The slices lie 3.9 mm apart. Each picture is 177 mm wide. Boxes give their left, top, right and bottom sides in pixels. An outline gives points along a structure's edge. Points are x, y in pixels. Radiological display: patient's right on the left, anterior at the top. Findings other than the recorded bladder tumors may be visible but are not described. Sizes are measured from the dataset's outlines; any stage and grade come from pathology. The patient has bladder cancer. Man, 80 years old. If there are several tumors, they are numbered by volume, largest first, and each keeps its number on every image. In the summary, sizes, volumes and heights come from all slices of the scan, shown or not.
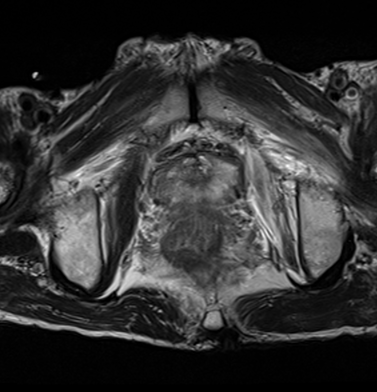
MRI of the pelvis: 15 axial T2 slices, caudal to cranial.
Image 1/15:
This image lies below the recorded tumor.
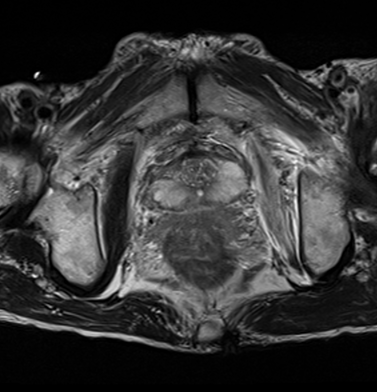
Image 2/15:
There is a mass, 5.2 x 3.0 cm on this image. It is larger on other slices. Position: mass box left=139, top=196, right=247, bottom=247.
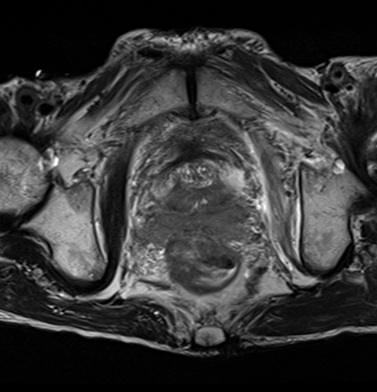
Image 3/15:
There is a mass, 6.4 x 2.9 cm on this image. It is larger on other slices. Position: mass box left=129, top=187, right=265, bottom=253.
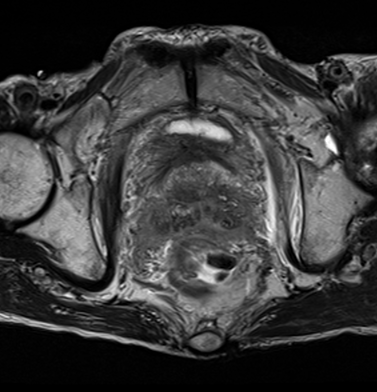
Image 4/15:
There is a mass, 6.8 x 5.0 cm on this image. Its largest section is on another slice. Position: mass box left=125, top=172, right=263, bottom=267.
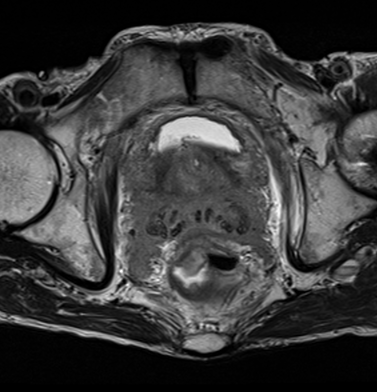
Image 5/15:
A mass is seen; it measures 8.6 x 7.7 cm on this slice. Position: mass box left=119, top=147, right=277, bottom=282.
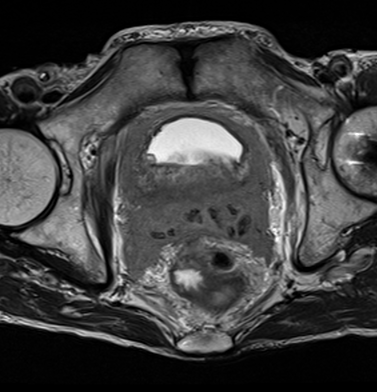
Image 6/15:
A mass measures 9.6 x 9.5 cm in this plane. Position: mass box left=115, top=104, right=277, bottom=279.
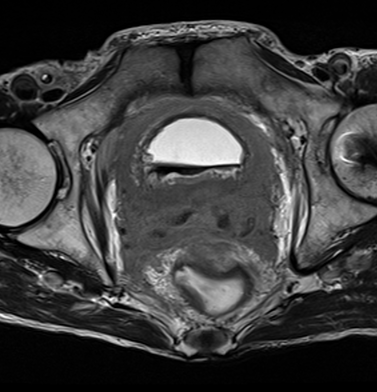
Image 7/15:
There is a mass, 11.0 x 9.6 cm on this image. Position: mass box left=100, top=88, right=282, bottom=315.
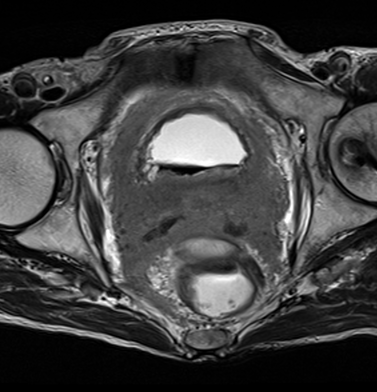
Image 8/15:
A mass is seen; it measures 11.0 x 9.6 cm on this slice. Position: mass box left=100, top=88, right=287, bottom=315.
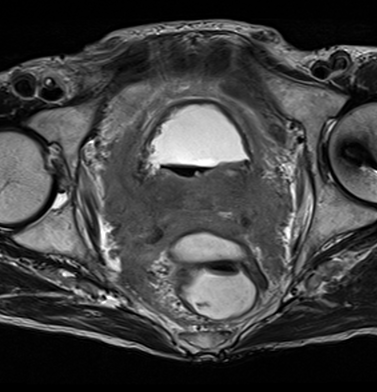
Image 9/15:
A mass measures 10.5 x 9.1 cm in this plane. Position: mass box left=99, top=124, right=293, bottom=309.
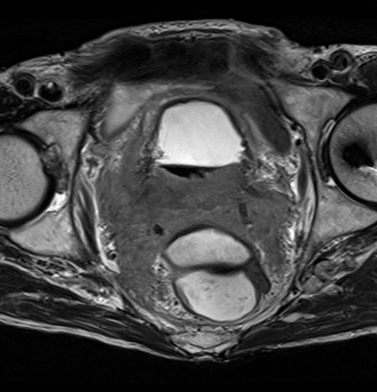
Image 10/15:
A mass measures 9.9 x 8.9 cm in this plane. Position: mass box left=99, top=132, right=299, bottom=311.
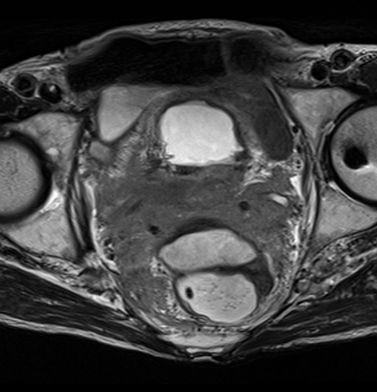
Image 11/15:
A mass is seen; it measures 9.9 x 7.7 cm on this slice. Position: mass box left=95, top=151, right=305, bottom=314.
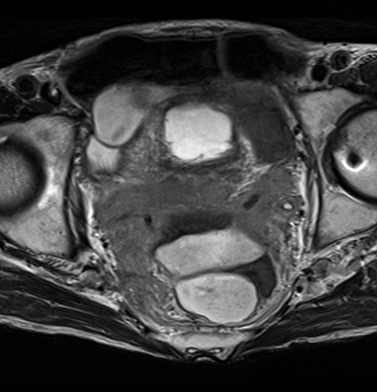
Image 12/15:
There is a mass, 10.4 x 8.9 cm on this image. Position: mass box left=89, top=119, right=301, bottom=310.
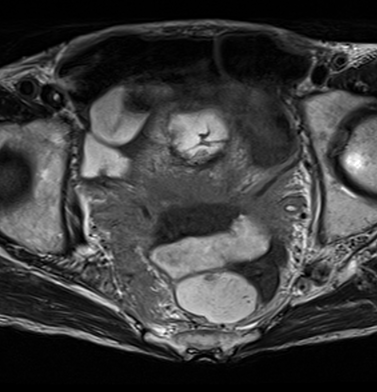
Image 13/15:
There is a mass, 10.9 x 8.8 cm on this image. Position: mass box left=85, top=115, right=305, bottom=305.
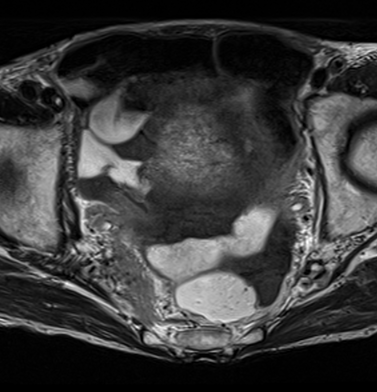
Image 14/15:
A mass measures 11.2 x 4.0 cm in this plane. It is larger on other slices. Position: mass outline (306, 142) (307, 167) (296, 187) (282, 198) (196, 207) (159, 231) (139, 236) (106, 239) (86, 226) (92, 203) (134, 190) (143, 160) (191, 168) (230, 156) (244, 160).
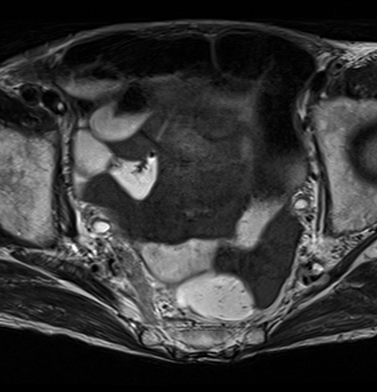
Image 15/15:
This image lies above the recorded tumor.
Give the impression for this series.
There is one recorded bladder tumor. The tumor: 11.0 x 9.6 x 5.1 cm, about 170 mL; largest cross-section at or near image 7. Pathology recorded a high-grade, muscle-invasive tumor (pT4).